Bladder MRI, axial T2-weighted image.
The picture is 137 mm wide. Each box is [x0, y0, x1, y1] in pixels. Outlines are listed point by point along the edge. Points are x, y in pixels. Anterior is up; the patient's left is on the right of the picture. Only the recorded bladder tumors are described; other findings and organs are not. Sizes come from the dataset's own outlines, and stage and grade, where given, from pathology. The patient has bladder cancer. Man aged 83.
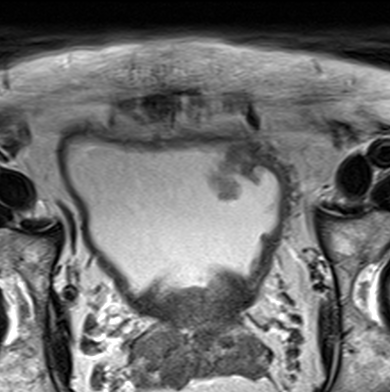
Two tumor areas are recorded; sizes are in this plane. Area 1: 2.2 x 1.7 cm. Area 2: 1.4 x 1.0 cm. The recorded areas partly overlap.
Tumor area 1: outline 229,147 248,147 254,150 257,161 252,170 252,173 259,179 257,184 239,173 236,175 241,188 238,200 218,198 213,193 207,179 207,175 225,157.
Tumor area 2 lies at outline 209,172 222,172 229,179 239,182 239,195 236,198 218,198 220,193 209,184.